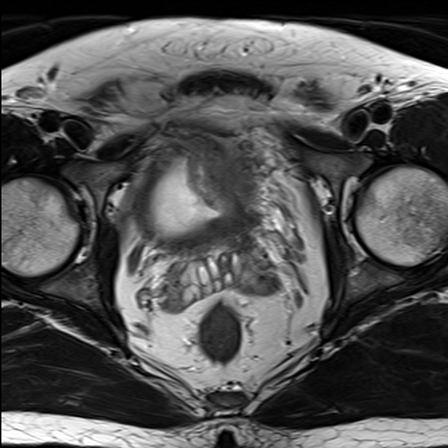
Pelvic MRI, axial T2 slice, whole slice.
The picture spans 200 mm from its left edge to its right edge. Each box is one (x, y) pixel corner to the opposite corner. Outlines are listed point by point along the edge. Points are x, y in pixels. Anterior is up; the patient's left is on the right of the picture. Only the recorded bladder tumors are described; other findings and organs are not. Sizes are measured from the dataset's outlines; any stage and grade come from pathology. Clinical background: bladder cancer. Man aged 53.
Findings: There is a bladder mass, 30 x 15 mm on this image. Its largest section is on another slice.
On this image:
- Bladder mass: outline 186,157 199,160 214,179 219,188 217,193 224,199 227,205 220,214 207,206 193,206 192,192 185,185